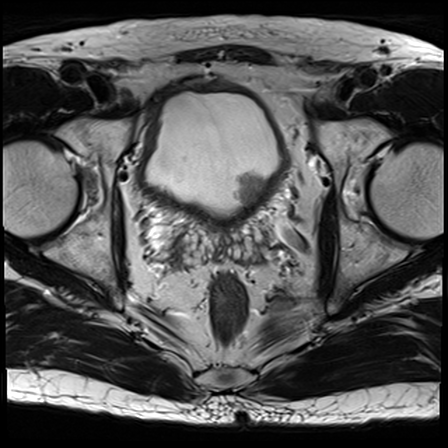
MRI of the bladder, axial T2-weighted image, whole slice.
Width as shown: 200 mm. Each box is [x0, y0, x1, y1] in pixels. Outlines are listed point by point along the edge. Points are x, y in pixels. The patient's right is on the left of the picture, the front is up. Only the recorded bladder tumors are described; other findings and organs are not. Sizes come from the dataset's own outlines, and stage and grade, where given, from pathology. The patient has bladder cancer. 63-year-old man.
A bladder mass is seen; it measures 19 x 15 mm on this slice. This slice lies below its largest section.
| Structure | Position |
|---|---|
| bladder mass | box [231, 171, 268, 206] |